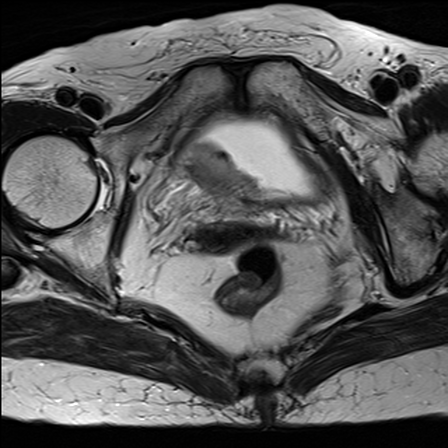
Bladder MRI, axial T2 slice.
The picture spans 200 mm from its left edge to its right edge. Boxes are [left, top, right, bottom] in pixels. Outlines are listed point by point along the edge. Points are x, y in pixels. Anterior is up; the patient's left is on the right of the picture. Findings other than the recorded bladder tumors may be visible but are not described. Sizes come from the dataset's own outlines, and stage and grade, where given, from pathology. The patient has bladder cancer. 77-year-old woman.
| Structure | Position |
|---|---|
| bladder tumor | outline 207,139 224,149 238,170 255,177 256,186 277,189 284,195 270,198 273,206 252,206 207,186 181,161 184,146 |
A bladder tumor measures 5.1 x 2.0 cm in this plane.
Recorded pathology: muscle-invasive, T2.